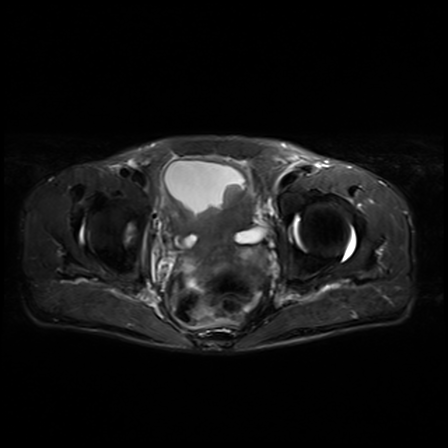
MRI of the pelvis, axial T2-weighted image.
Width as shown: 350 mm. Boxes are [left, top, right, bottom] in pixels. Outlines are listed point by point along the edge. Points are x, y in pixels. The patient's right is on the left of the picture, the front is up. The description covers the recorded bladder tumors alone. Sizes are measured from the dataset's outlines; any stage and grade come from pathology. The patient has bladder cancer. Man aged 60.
The bladder tumor is seen at outline 231,182 242,184 252,193 255,202 254,221 240,233 233,245 207,256 199,256 196,249 200,240 195,234 177,235 165,209 174,202 181,202 196,213 205,210 209,205 219,206 223,189.
There is a bladder tumor, 71 x 63 mm on this image.
Pathology: muscle-invasive bladder cancer, pT4, high grade.